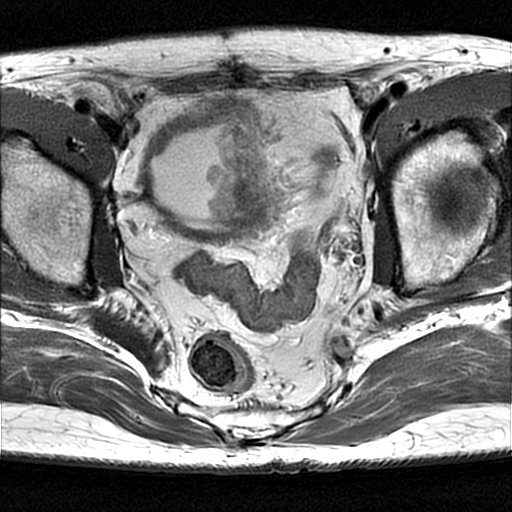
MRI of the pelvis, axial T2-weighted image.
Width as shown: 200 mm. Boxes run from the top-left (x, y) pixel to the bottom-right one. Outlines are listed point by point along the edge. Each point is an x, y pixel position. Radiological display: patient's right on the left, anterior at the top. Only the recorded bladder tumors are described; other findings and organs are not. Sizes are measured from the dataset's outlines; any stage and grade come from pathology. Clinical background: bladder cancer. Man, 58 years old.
There is a bladder tumor, 42 x 25 mm on this image. It is larger on other slices.
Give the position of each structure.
The bladder tumor lies at box (207, 120) to (267, 226).